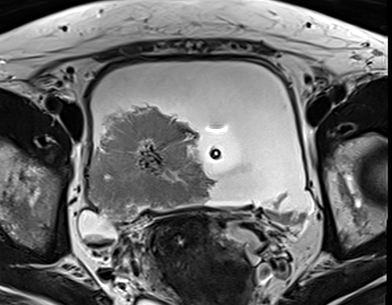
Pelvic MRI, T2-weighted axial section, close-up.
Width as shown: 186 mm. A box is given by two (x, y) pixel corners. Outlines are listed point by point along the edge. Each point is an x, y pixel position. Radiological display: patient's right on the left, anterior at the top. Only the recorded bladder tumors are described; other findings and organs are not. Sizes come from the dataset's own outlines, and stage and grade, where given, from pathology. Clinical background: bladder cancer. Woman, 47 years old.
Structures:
- Tumor area 1: outline (144, 101) (190, 120) (200, 133) (197, 161) (217, 183) (203, 203) (176, 208) (141, 205) (132, 217) (105, 221) (90, 197) (90, 163) (103, 132) (103, 117) (117, 108) (144, 107)
- Tumor area 2: outline (283, 190) (288, 190) (288, 195) (280, 201) (280, 205) (276, 207) (278, 212) (283, 212) (286, 209) (287, 213) (291, 213) (292, 209) (307, 209) (307, 217) (299, 228) (275, 225) (265, 212) (265, 209) (272, 209) (272, 205) (268, 204) (272, 203) (276, 195)
Two tumor areas are recorded; sizes are in this plane. Area 1: 64 x 63 mm mainly to the patient's right of the midline. Area 2: 21 x 18 mm on the patient's left.
Pathology recorded a low-grade, non-muscle-invasive tumor (pTa).